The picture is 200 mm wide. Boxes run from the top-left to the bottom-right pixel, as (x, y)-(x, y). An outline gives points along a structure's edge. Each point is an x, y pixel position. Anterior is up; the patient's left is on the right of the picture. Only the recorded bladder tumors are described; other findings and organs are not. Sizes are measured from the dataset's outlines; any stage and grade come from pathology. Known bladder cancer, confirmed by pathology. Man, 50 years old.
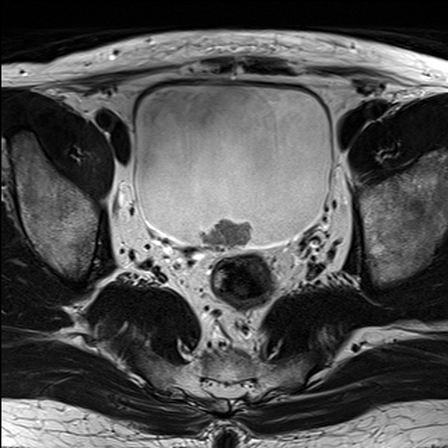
MRI of the pelvis, axial T2-weighted image, whole slice.
There is a bladder mass, 2.4 x 1.4 cm on this image.
The bladder mass occupies outline (221, 217) (230, 220) (234, 224) (241, 221) (247, 221) (249, 224) (249, 237) (244, 244) (224, 247) (202, 241) (199, 230) (207, 231).
Pathology result: pTa, non-invasive papillary carcinoma; high grade.